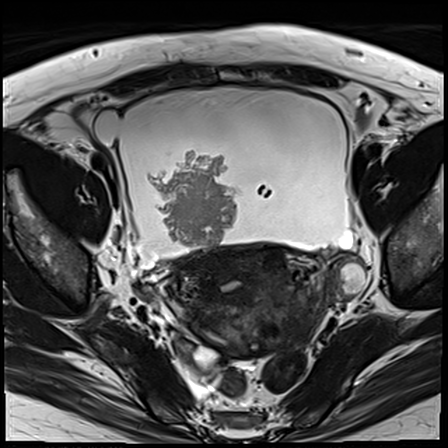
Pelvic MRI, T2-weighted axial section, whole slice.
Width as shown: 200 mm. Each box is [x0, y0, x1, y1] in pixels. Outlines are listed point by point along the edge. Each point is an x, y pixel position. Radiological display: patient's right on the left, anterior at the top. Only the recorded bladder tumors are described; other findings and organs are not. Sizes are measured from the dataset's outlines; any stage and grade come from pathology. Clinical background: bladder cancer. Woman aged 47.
The tumor is seen at outline 189,149 224,154 227,170 216,179 238,186 235,224 224,230 221,244 214,248 170,242 161,227 164,216 153,213 153,205 163,200 144,181 147,171 154,175 165,170 164,182.
A tumor is seen; it measures 47 x 47 mm on this slice.
Pathology recorded a low-grade, non-muscle-invasive tumor (pTa).